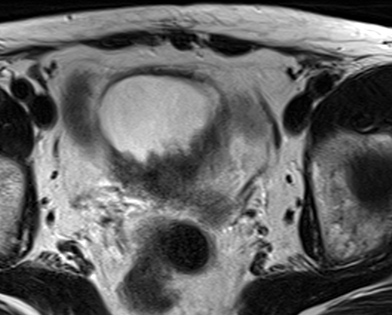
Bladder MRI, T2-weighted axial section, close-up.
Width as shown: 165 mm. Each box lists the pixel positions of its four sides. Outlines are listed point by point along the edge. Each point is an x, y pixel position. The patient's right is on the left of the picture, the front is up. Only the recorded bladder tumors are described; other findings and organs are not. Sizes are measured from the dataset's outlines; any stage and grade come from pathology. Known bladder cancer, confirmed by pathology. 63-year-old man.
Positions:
- Bladder tumor: outline (221, 94) (230, 137) (196, 168) (190, 187) (177, 198) (162, 199) (140, 183) (122, 184) (107, 158) (110, 146) (137, 160) (144, 160) (150, 150) (162, 156) (168, 137) (187, 149) (193, 129) (205, 125) (217, 104) (223, 107)
There is a bladder tumor, 58 x 34 mm on this image.
On pathology this was muscle-invasive (T2, invading muscle) and high grade.